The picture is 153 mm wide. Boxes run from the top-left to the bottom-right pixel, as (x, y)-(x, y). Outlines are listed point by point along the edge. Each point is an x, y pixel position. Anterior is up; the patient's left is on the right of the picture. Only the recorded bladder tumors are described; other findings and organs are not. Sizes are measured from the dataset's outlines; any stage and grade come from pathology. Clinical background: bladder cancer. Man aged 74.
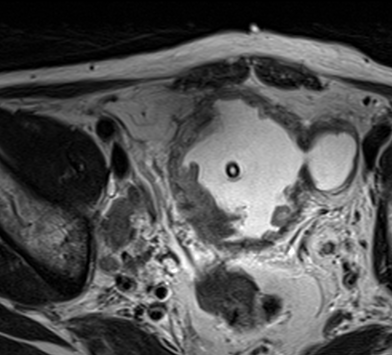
MRI of the pelvis, axial T2 slice, cropped.
Findings: Three tumor areas are recorded; sizes are in this plane. Area 1: 33 x 18 mm. Area 2: 10 x 8 mm. Area 3: 7 x 4 mm.
Structures:
- Tumor area 1: outline (190, 162) (198, 166) (198, 181) (230, 213) (240, 218) (238, 221) (232, 222) (232, 232) (213, 238) (203, 238) (178, 210) (174, 197) (176, 171)
- Tumor area 2: box (268, 205)-(290, 226)
- Tumor area 3: box (260, 232)-(275, 239)
Pathology result: pT1, invading subepithelial connective tissue; high grade.